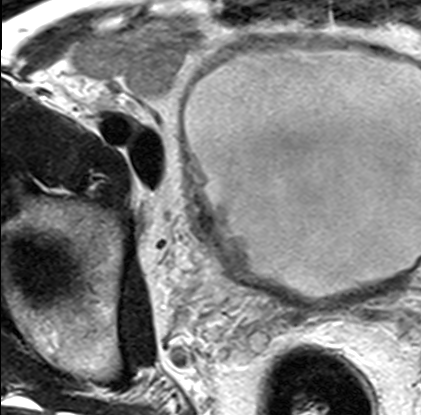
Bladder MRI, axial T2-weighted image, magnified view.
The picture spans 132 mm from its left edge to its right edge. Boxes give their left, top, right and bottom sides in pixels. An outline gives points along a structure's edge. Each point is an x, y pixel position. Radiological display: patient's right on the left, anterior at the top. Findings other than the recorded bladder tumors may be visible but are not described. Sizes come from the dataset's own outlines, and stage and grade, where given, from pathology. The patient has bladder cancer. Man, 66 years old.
The tumor lies at outline (184, 147) (195, 148) (207, 166) (211, 202) (222, 212) (227, 234) (244, 237) (247, 262) (253, 272) (262, 277) (261, 284) (237, 279) (224, 272) (200, 246) (182, 207) (179, 193) (179, 160).
A tumor to the patient's right of the midline measures 49 x 15 mm in this plane.
On pathology this was muscle-invasive (T3, invading perivesical tissue) and high grade.